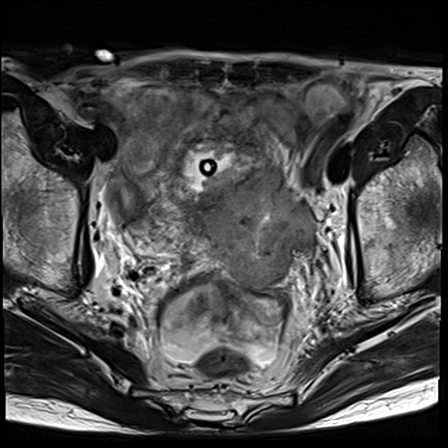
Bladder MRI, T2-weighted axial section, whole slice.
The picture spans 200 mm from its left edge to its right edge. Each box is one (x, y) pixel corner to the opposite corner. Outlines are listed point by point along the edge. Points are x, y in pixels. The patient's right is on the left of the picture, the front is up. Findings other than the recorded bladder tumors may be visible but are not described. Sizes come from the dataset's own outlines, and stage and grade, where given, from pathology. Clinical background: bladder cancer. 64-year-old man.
The mass occupies outline 228,137 245,139 279,161 317,213 310,259 294,254 286,280 268,289 255,290 230,277 207,255 209,244 192,234 171,193 196,198 202,179 226,171 234,154 212,154 216,143.
There is a mass, 70 x 60 mm on this image.
Pathology: muscle-invasive bladder cancer, pT4, high grade.